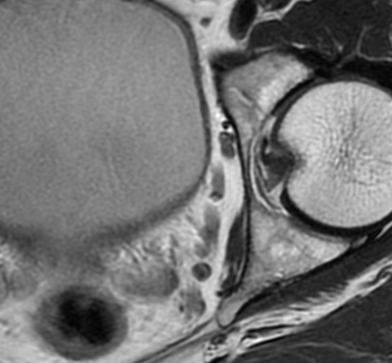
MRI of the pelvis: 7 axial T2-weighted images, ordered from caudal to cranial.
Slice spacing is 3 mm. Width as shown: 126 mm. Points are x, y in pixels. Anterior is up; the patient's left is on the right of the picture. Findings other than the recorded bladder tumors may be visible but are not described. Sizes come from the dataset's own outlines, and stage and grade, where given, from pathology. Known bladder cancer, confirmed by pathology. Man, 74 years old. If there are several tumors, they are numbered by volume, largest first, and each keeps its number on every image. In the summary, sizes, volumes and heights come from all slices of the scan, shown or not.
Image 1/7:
The slice passes just below the recorded tumor.
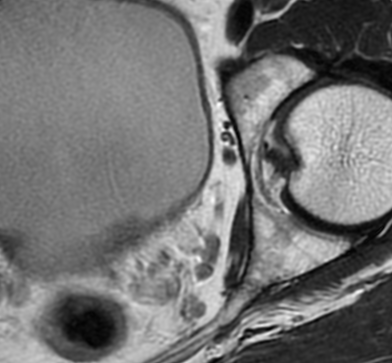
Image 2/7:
A bladder mass is seen on the patient's left; it measures 18 x 8 mm on this slice. It is larger on other slices. Position: bladder mass (123, 228).
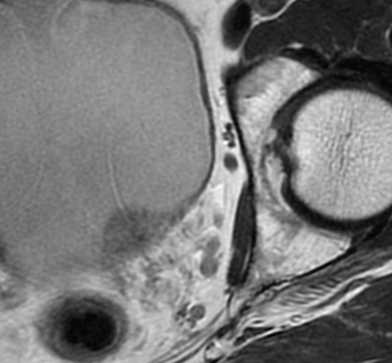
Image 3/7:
A bladder mass on the patient's left measures 27 x 16 mm in this plane. Position: bladder mass (128, 231).
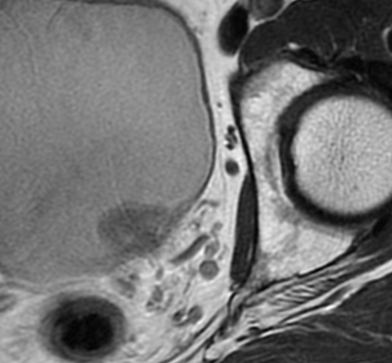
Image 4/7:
A bladder mass is seen on the patient's left; it measures 34 x 17 mm on this slice. Position: bladder mass (131, 227).
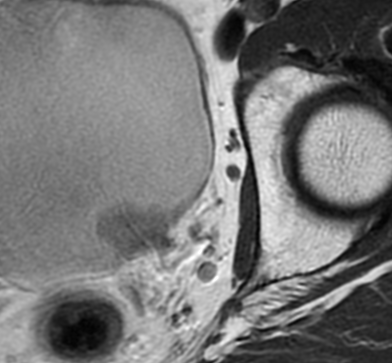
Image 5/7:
There is a bladder mass to the patient's left of the midline, 34 x 17 mm on this image. Position: bladder mass (127, 227).
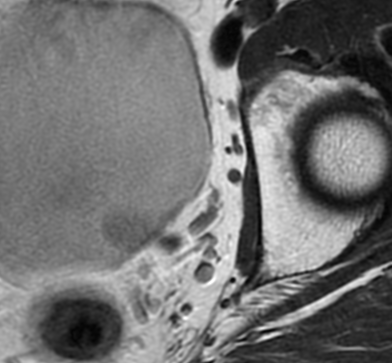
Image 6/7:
A bladder mass on the patient's left measures 18 x 16 mm in this plane. Position: bladder mass (126, 228).
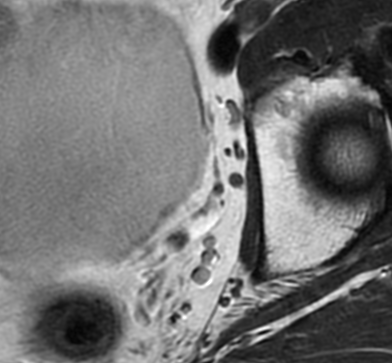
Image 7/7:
The slice passes just above the recorded tumor.
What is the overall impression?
There is one recorded bladder tumor. The tumor: 34 x 17 x 15 mm on the patient's left, about 4 mL; largest cross-section at or near image 4. Pathology recorded a high-grade, muscle-invasive tumor (pT2).